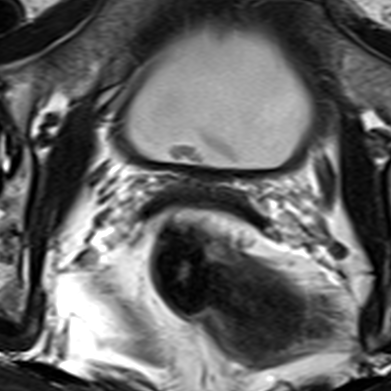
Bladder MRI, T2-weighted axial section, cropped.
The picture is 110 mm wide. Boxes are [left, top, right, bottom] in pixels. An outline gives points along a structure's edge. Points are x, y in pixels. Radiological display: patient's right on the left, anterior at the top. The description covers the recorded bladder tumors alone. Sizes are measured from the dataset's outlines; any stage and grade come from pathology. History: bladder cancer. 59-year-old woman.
There is a tumor, 1.1 x 0.8 cm on this image.
Positions:
- Tumor: box [169, 145, 204, 164]
Pathology result: pTa, non-invasive papillary carcinoma; low grade.